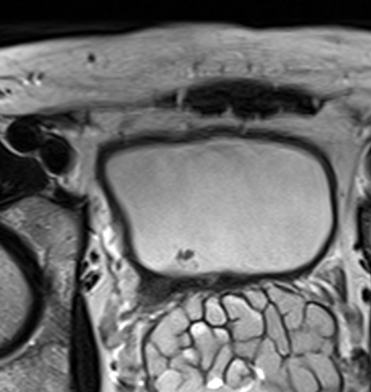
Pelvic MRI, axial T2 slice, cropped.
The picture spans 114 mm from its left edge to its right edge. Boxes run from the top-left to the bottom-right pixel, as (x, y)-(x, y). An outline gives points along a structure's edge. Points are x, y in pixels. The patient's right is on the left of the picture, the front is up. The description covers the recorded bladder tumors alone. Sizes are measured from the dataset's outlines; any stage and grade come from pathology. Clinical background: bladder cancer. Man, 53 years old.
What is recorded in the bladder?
There is a bladder mass, 1.0 x 0.8 cm on this image.
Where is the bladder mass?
Box (165, 251)-(195, 272).
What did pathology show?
Pathology result: pT2, invading muscle; high grade.